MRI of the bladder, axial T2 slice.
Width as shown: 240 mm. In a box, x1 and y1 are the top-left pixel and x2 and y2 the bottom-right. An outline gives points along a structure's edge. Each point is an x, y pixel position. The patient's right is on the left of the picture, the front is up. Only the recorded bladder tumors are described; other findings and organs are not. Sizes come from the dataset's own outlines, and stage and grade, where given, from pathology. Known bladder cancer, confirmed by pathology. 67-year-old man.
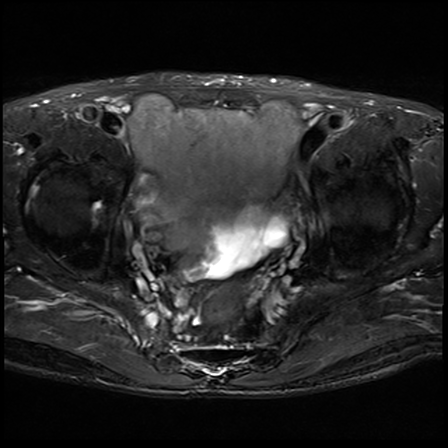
A bladder tumor is seen; it measures 37 x 34 mm on this slice.
Bladder tumor: box x1=158 y1=211 x2=220 y2=279.
Recorded pathology: non-muscle-invasive, Ta.